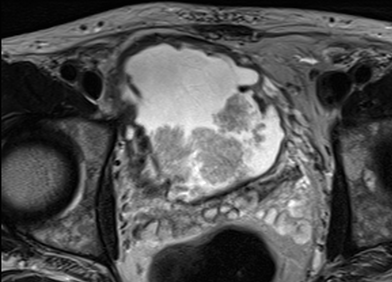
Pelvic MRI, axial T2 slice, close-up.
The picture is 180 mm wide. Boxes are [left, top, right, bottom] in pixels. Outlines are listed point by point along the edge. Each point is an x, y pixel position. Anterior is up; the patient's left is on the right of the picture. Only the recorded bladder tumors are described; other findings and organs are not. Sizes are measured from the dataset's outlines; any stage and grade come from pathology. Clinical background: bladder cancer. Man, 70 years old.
A bladder mass measures 62 x 42 mm in this plane.
Bladder mass: box [141, 90, 264, 201].
Pathology result: pTa, non-invasive papillary carcinoma; high grade.